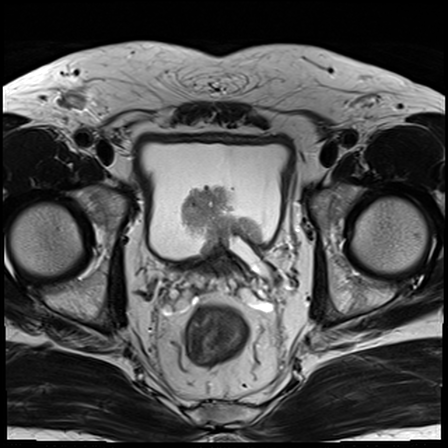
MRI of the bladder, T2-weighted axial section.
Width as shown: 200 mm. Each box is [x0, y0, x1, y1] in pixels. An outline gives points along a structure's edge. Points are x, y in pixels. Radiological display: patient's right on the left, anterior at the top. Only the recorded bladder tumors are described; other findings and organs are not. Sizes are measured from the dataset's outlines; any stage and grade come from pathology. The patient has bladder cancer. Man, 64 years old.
There is a bladder mass, 44 x 42 mm on this image.
The bladder mass lies at box [178, 185, 269, 271].
Pathology recorded a high-grade, non-muscle-invasive tumor (pTa).